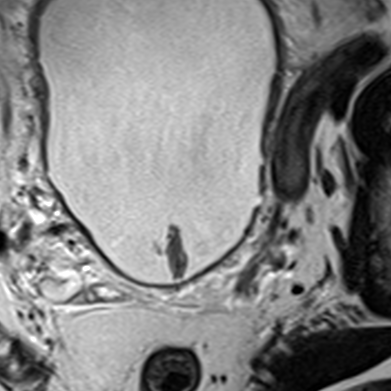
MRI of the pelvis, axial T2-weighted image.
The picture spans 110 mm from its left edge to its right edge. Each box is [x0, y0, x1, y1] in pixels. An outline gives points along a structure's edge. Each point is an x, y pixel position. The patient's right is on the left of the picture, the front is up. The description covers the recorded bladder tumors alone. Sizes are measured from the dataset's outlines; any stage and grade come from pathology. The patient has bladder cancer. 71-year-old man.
Two tumor areas are recorded; sizes are in this plane. Area 1: 16 x 7 mm, larger on other slices. Area 2: 5 x 3 mm.
Tumor area 1 lies at box [165, 223, 188, 277].
Tumor area 2: box [151, 241, 162, 255].